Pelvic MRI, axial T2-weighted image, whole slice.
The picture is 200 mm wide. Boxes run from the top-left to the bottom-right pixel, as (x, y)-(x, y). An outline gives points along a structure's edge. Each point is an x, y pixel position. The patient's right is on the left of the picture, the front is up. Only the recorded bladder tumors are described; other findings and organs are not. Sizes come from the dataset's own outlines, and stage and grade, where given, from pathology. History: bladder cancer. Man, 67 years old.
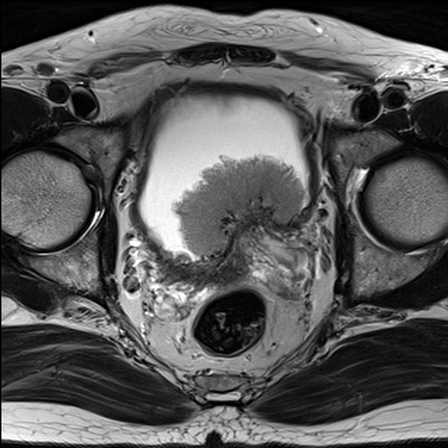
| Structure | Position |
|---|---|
| bladder tumor | outline (256, 153) (282, 157) (294, 167) (303, 186) (298, 210) (280, 223) (248, 219) (226, 235) (221, 248) (206, 255) (188, 252) (174, 230) (177, 216) (170, 209) (171, 199) (191, 188) (202, 168) (219, 163) (219, 156) (241, 160) |
A bladder tumor is seen; it measures 62 x 42 mm on this slice.
Pathology recorded a low-grade, muscle-invasive tumor (pT4).